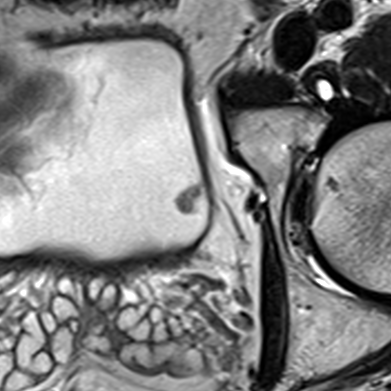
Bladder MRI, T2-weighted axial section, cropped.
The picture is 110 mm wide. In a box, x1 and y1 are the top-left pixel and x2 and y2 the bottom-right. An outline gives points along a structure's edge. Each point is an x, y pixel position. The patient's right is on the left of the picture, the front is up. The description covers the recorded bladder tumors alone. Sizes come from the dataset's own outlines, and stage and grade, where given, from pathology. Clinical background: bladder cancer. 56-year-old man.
A mass is seen on the patient's left; it measures 1.2 x 0.9 cm on this slice.
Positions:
- Mass: box x1=172 y1=178 x2=204 y2=215
Recorded pathology: non-muscle-invasive, Ta.